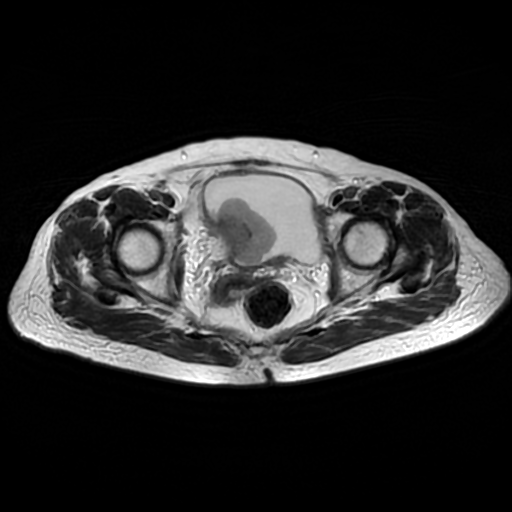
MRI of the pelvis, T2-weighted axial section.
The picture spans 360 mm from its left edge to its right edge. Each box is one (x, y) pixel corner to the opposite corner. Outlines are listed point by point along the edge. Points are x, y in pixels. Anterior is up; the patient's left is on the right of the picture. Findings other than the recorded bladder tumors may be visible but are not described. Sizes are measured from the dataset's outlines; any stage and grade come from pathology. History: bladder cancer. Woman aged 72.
[{"name": "tumor", "at": "outline 228,200 246,203 274,231 275,237 259,262 248,263 234,255 228,257 226,251 230,248 224,244 222,236 208,234 203,219 209,217 211,208 216,218 219,206"}]
There is a tumor, 5.3 x 4.2 cm on this image.
Pathology result: pT2, invading muscle; high grade.